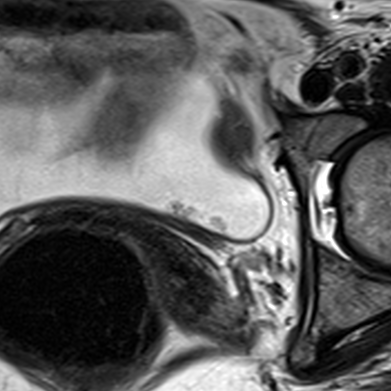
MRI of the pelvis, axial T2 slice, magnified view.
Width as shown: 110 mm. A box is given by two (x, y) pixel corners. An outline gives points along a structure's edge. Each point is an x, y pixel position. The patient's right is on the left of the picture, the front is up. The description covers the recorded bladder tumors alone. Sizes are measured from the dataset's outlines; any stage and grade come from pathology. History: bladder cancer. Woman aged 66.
A bladder mass on the patient's left measures 2.1 x 0.5 cm in this plane.
[{"name": "bladder mass", "at": "outline (168, 201) (181, 201) (221, 214) (230, 228) (219, 230) (168, 212) (163, 206)"}]
On pathology this was non-muscle-invasive (Ta, non-invasive papillary carcinoma) and low grade.